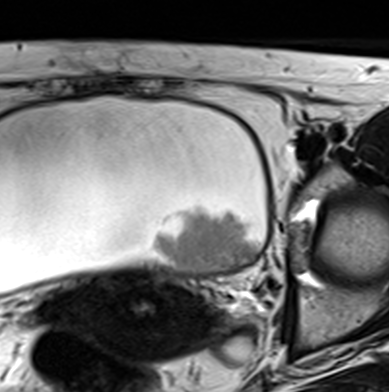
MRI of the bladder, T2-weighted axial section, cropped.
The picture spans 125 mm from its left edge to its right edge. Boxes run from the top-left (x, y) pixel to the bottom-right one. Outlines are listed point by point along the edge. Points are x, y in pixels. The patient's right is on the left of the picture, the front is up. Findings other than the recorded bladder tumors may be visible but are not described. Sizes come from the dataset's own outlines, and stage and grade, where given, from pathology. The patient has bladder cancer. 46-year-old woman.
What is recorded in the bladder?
A mass on the patient's left measures 36 x 26 mm in this plane.
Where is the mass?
Box (151, 196) to (263, 273).
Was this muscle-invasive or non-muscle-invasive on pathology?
Recorded pathology: non-muscle-invasive, Ta.